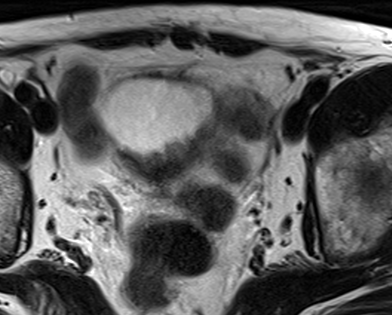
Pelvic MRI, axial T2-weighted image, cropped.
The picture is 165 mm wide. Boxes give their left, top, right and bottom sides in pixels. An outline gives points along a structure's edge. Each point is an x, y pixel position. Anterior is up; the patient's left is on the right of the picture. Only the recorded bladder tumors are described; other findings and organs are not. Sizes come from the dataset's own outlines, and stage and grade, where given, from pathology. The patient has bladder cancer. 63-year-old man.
There is a mass, 5.1 x 2.7 cm on this image.
Mass: outline (206, 113) (233, 129) (233, 134) (224, 140) (208, 160) (199, 159) (190, 169) (169, 184) (153, 186) (126, 169) (116, 156) (116, 149) (120, 149) (123, 144) (144, 155) (153, 149) (162, 152) (165, 141) (171, 135) (180, 138) (183, 143) (184, 135) (187, 132) (190, 135).
Pathology result: pT2, invading muscle; high grade.